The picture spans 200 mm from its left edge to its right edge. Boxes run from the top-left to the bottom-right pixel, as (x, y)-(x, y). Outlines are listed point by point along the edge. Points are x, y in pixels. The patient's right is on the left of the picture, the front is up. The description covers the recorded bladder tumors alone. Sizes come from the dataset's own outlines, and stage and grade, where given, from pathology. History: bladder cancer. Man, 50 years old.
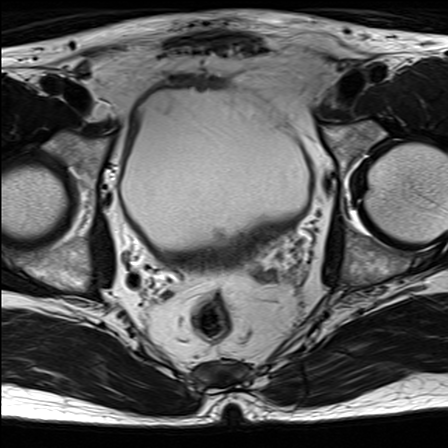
MRI of the bladder, axial T2-weighted image, full field of view.
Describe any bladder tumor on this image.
A mass measures 10 x 8 mm in this plane. Its largest section is on another slice.
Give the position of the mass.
Box (210, 227)-(229, 241).